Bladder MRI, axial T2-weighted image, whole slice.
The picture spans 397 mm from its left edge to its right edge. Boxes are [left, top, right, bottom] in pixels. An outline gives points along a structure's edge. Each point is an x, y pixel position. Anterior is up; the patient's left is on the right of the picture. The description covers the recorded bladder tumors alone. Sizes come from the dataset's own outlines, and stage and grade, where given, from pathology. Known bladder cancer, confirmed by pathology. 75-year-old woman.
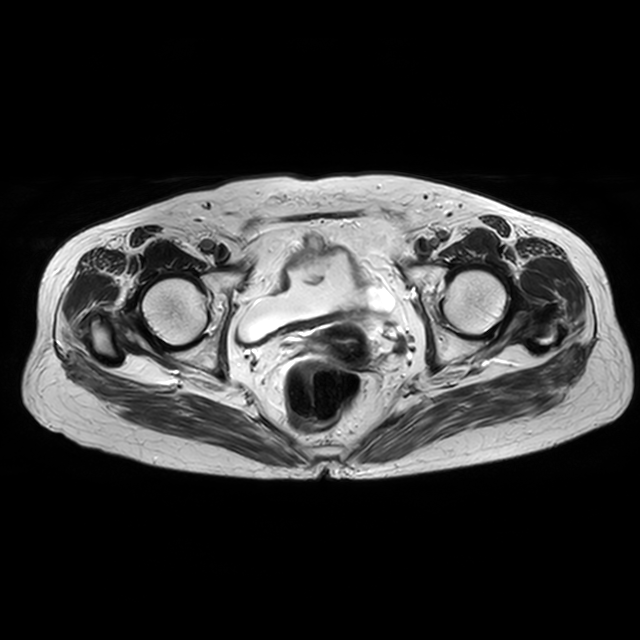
Findings: There is a mass, 3.2 x 2.2 cm on this image.
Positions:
- Mass: outline 308,234 320,234 323,239 323,252 327,253 326,275 321,283 306,282 295,268 295,260 308,253 305,252 305,239
Recorded pathology: muscle-invasive, T4.